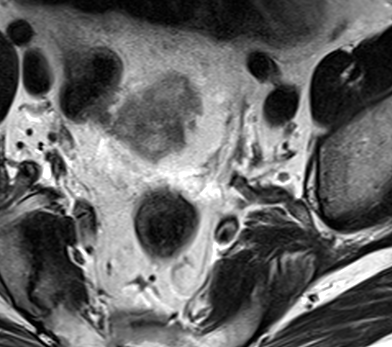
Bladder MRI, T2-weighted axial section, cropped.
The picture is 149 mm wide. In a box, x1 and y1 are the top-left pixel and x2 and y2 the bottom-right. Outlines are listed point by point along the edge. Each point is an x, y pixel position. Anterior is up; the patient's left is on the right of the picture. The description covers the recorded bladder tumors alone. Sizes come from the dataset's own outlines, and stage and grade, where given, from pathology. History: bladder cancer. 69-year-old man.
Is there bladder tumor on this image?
There is a mass, 41 x 34 mm on this image. This slice lies above its largest section.
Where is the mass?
Box x1=100 y1=72 x2=206 y2=163.